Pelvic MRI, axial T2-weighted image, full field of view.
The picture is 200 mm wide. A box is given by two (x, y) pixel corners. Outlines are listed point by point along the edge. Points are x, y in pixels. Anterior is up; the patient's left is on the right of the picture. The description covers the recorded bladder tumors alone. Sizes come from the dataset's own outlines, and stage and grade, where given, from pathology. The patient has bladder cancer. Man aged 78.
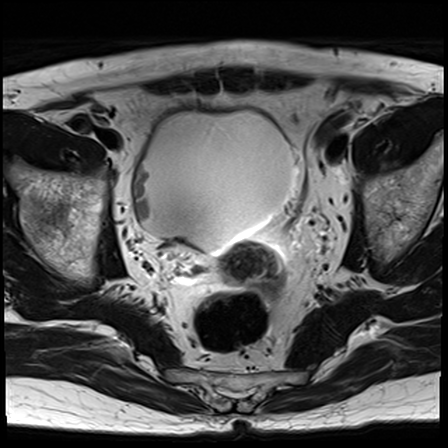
A bladder mass is seen to the patient's right of the midline; it measures 2.7 x 0.7 cm on this slice.
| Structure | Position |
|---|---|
| bladder mass | outline (142, 163) (149, 174) (144, 182) (144, 195) (149, 196) (149, 214) (140, 221) (137, 212) (137, 200) (140, 199) (135, 198) (135, 179) |
On pathology this was non-muscle-invasive (T1, invading subepithelial connective tissue) and high grade.